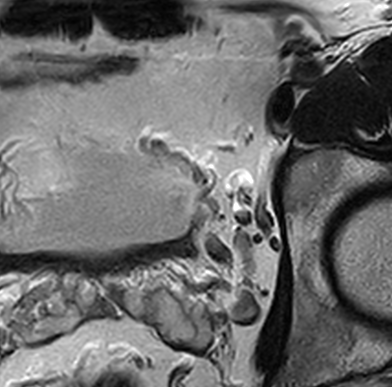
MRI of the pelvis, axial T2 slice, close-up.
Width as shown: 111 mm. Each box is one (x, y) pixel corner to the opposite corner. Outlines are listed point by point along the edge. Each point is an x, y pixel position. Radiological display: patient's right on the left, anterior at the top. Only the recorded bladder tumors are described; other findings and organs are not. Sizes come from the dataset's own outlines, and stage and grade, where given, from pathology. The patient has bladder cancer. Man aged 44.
A tumor to the patient's left of the midline measures 8 x 7 mm in this plane. This slice lies above its largest section.
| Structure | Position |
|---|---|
| tumor | box (167, 189) to (190, 212) |